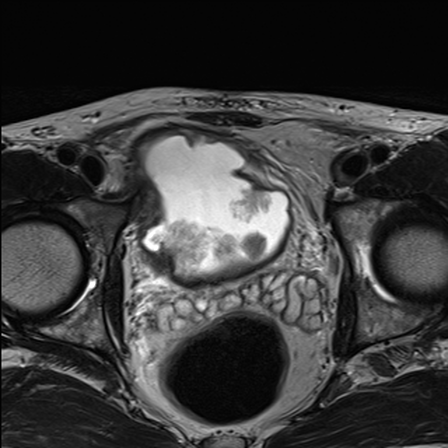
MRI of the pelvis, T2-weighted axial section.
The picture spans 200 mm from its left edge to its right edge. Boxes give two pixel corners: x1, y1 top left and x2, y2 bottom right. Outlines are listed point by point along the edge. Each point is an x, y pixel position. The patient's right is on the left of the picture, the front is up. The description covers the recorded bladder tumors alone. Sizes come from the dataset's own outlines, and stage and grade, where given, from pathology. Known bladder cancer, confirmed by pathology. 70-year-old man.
There are two recorded tumor areas on this image, sized in this plane. Area 1: 4.3 x 2.7 cm, below its largest section. Area 2: 2.1 x 1.8 cm.
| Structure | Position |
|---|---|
| tumor area 1 | box x1=147 y1=217 x2=241 y2=276 |
| tumor area 2 | box x1=225 y1=185 x2=271 y2=223 |